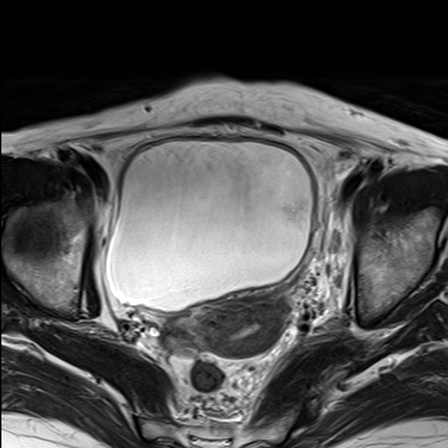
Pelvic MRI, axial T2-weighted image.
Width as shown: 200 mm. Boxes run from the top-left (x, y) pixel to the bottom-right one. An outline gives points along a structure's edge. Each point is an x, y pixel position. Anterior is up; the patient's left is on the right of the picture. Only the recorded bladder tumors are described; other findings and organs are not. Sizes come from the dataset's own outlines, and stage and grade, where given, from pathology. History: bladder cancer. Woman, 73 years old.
Findings: A tumor is seen on the patient's left; it measures 1.9 x 1.5 cm on this slice. This slice lies above its largest section.
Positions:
- Tumor: box (281, 193) to (313, 234)